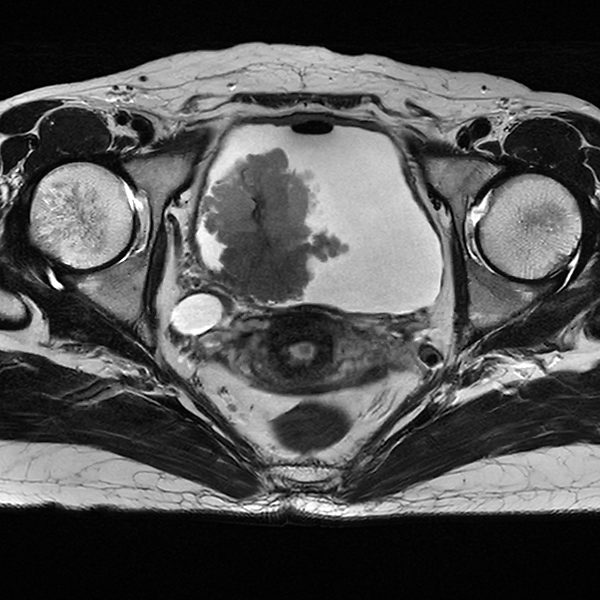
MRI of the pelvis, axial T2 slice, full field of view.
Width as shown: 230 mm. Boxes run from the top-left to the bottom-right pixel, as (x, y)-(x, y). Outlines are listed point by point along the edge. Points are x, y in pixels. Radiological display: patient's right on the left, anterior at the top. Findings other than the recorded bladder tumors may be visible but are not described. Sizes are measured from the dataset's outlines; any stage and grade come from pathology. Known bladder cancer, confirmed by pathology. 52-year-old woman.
Findings: A bladder mass is seen; it measures 6.1 x 5.9 cm on this slice.
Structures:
- Bladder mass: outline (277, 146) (288, 152) (288, 171) (309, 171) (318, 186) (319, 204) (306, 219) (318, 231) (344, 236) (351, 250) (333, 260) (311, 255) (314, 275) (306, 295) (268, 303) (226, 287) (215, 267) (220, 245) (201, 203) (235, 157)
Pathology: muscle-invasive bladder cancer, pT2, high grade.